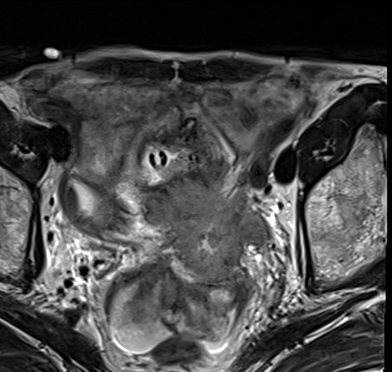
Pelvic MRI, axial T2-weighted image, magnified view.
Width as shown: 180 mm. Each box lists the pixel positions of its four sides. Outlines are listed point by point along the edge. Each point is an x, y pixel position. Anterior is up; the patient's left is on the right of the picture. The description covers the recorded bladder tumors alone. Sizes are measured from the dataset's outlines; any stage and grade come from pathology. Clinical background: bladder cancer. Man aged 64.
A mass is seen; it measures 82 x 52 mm on this slice.
Mass: outline (162, 124) (183, 130) (199, 126) (206, 131) (214, 141) (217, 158) (248, 188) (269, 221) (273, 235) (269, 246) (244, 251) (246, 280) (239, 284) (194, 281) (168, 259) (169, 239) (141, 217) (132, 187) (161, 180) (158, 172) (173, 156) (150, 138).
Pathology recorded a high-grade, muscle-invasive tumor (pT4).